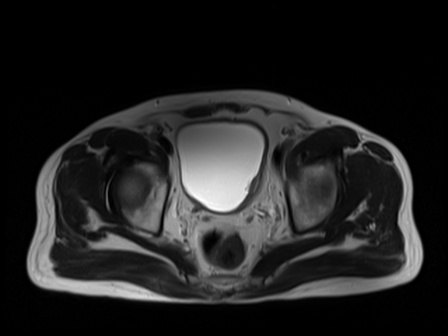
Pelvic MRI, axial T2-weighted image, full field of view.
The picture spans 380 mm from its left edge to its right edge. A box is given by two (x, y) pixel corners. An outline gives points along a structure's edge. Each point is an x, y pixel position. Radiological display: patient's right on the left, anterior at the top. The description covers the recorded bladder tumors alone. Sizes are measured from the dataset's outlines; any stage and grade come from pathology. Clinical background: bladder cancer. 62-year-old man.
A bladder mass is seen on the patient's left; it measures 2.1 x 0.7 cm on this slice.
The bladder mass occupies outline (258, 171) (258, 177) (252, 188) (248, 191) (245, 191) (245, 186) (248, 185).
Pathology: non-muscle-invasive bladder cancer, pT1, high grade.